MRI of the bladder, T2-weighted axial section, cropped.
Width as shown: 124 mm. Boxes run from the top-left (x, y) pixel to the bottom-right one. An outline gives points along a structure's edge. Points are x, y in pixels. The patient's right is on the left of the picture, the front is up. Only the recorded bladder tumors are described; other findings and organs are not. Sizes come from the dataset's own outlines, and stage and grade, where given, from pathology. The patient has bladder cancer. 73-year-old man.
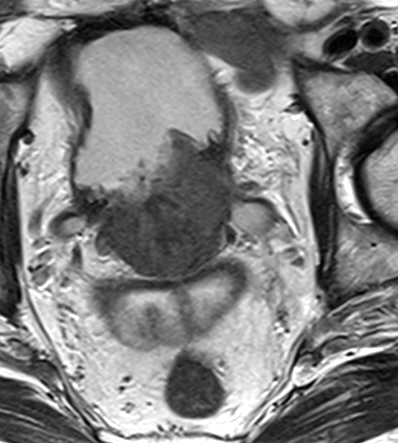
The bladder tumor is seen at outline 171,129 220,170 229,215 210,260 155,275 119,262 85,221 84,206 91,195 147,178.
A bladder tumor measures 4.6 x 4.5 cm in this plane.
Pathology: muscle-invasive bladder cancer, pT3, high grade.